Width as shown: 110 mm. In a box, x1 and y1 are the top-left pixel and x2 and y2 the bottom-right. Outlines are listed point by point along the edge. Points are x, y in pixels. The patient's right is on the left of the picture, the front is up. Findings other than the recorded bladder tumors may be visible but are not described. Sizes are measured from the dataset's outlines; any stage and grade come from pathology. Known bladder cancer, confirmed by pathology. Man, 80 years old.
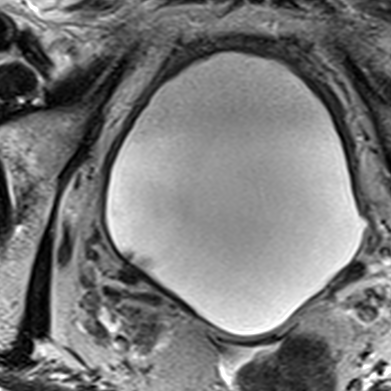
Pelvic MRI, axial T2-weighted image.
Findings: A tumor on the patient's right measures 9 x 4 mm in this plane. This slice lies below its largest section.
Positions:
- Tumor: outline 132,250 141,252 150,259 152,266 150,272 134,259 132,261 125,257